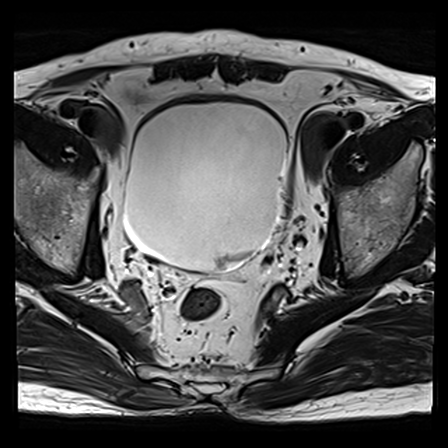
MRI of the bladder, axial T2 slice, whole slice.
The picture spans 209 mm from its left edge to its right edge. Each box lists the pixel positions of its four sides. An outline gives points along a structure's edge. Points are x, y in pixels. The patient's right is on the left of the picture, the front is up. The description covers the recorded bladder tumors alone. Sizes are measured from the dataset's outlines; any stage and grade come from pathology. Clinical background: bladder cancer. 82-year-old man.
There is a bladder tumor, 22 x 9 mm on this image. It is larger on other slices.
Bladder tumor: box left=211, top=249, right=254, bottom=271.